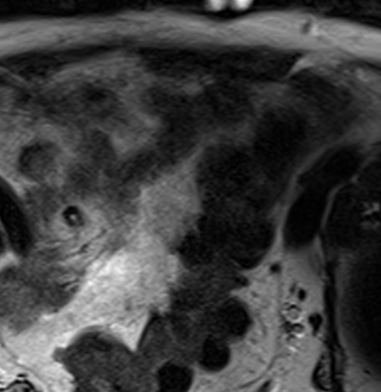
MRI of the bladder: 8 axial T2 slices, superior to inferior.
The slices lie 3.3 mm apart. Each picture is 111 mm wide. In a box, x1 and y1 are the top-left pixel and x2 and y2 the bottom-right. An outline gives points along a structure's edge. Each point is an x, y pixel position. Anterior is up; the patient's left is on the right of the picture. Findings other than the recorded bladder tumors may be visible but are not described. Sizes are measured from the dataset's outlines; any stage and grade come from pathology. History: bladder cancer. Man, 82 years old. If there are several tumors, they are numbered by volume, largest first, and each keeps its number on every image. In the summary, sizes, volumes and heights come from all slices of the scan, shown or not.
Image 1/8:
The slice passes just above the recorded tumor.
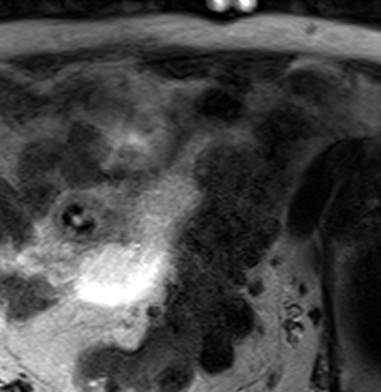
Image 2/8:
A tumor is seen; it measures 2.4 x 1.7 cm on this slice. Position: tumor box x1=122 y1=180 x2=196 y2=235.
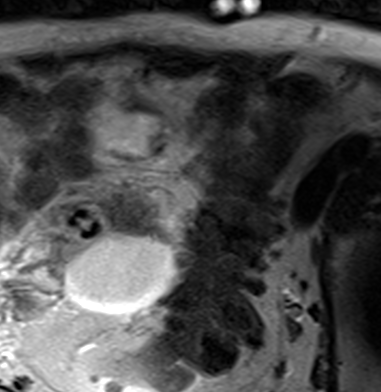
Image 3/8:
Two tumor areas are recorded; sizes are in this plane. Tumor (larger area) at box x1=99 y1=193 x2=168 y2=243: 2.4 x 1.3 cm, above its largest section. Tumor (smaller area) at box x1=144 y1=126 x2=166 y2=153: 1.0 x 0.8 cm.
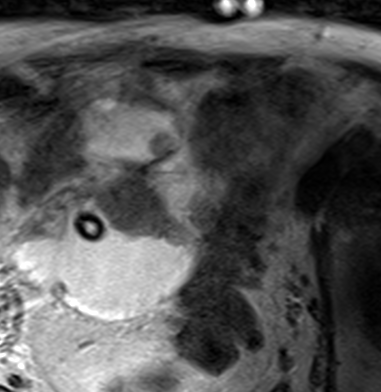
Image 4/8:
There are two recorded tumor areas on this image, sized in this plane. Tumor (larger area) at box x1=96 y1=159 x2=194 y2=245: 3.5 x 2.0 cm. Tumor (smaller area) at box x1=150 y1=133 x2=177 y2=158: 9 x 8 mm.
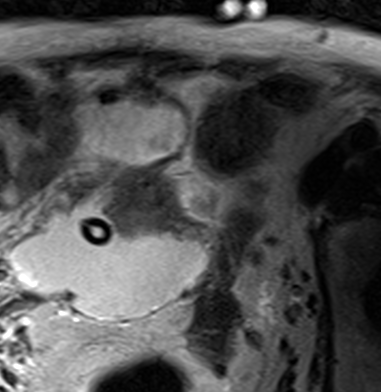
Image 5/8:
There is a tumor, 3.5 x 2.6 cm on this image. Position: tumor box x1=107 y1=159 x2=218 y2=241.
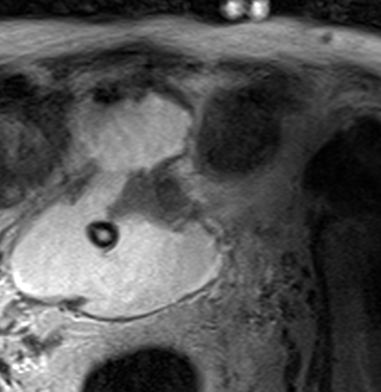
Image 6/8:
A tumor is seen; it measures 3.0 x 2.1 cm on this slice. Position: tumor box x1=109 y1=156 x2=209 y2=228.
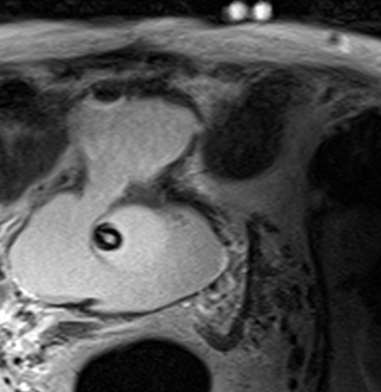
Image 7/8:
There is a tumor, 2.1 x 1.0 cm on this image. This slice lies below its largest section. Position: tumor box x1=111 y1=167 x2=173 y2=205.
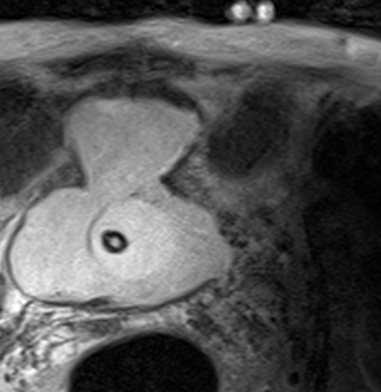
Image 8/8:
This image lies below the recorded tumor.
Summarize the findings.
A single bladder tumor is recorded. The tumor: 3.5 x 2.6 x 2.0 cm, about 6 mL; largest cross-section at or near image 5. Pathology result: pT2, invading muscle; high grade.